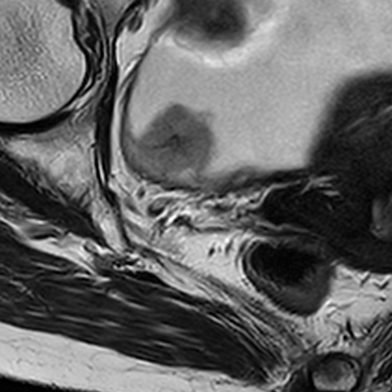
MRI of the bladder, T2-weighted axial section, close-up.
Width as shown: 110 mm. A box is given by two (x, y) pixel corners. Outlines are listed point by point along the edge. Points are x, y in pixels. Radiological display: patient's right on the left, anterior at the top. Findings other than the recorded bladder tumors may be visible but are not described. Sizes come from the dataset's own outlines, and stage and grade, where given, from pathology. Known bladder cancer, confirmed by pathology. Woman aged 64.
[{"name": "bladder tumor", "at": "box (122, 104)-(214, 179)"}]
A bladder tumor is seen to the patient's right of the midline; it measures 2.6 x 2.2 cm on this slice.
Pathology recorded a high-grade, non-muscle-invasive tumor (pT1).